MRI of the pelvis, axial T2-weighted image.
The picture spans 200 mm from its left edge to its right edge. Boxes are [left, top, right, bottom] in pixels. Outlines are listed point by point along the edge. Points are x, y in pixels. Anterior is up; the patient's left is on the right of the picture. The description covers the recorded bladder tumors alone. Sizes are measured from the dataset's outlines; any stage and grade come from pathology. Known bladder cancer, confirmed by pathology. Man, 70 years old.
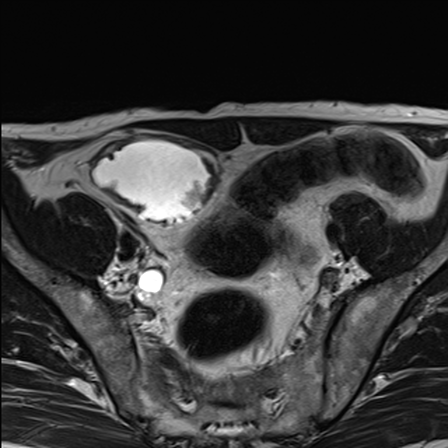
There is a mass to the patient's right of the midline, 8 x 6 mm on this image.
The mass occupies box [101, 179, 117, 192].
On pathology this was non-muscle-invasive (Ta, non-invasive papillary carcinoma) and high grade.